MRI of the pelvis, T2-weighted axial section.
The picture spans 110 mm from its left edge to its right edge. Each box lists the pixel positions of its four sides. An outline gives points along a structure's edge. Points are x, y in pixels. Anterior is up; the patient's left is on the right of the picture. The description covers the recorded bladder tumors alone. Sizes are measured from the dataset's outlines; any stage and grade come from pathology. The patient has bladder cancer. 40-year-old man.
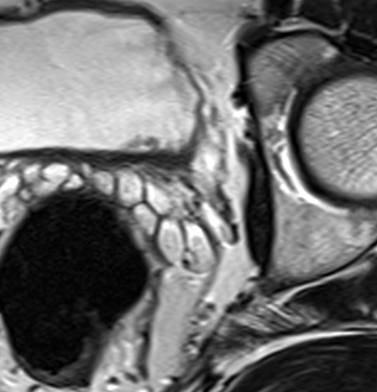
[{"name": "bladder mass", "at": "box left=118, top=135, right=158, bottom=149"}]
A bladder mass measures 12 x 6 mm in this plane.
On pathology this was non-muscle-invasive (Ta, non-invasive papillary carcinoma) and low grade.